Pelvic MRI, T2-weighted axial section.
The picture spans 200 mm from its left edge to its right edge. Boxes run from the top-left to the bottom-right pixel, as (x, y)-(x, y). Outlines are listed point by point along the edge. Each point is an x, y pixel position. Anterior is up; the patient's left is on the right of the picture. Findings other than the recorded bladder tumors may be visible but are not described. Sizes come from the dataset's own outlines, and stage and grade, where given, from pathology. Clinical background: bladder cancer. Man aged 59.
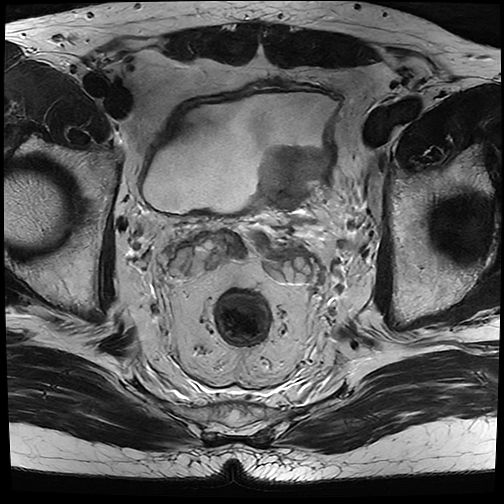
Findings: A bladder tumor measures 41 x 26 mm in this plane.
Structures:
- Bladder tumor: outline (273, 144) (325, 147) (329, 151) (326, 172) (321, 179) (307, 183) (306, 197) (293, 206) (267, 202) (246, 210) (261, 174) (264, 155)
On pathology this was muscle-invasive (T3, invading perivesical tissue) and high grade.